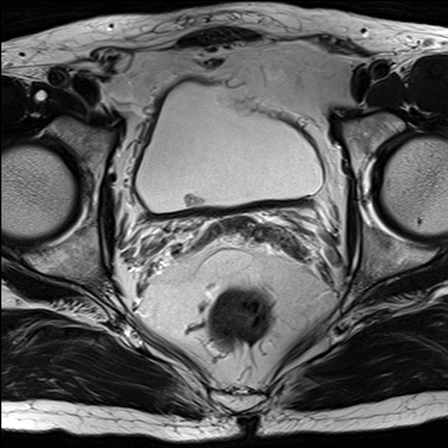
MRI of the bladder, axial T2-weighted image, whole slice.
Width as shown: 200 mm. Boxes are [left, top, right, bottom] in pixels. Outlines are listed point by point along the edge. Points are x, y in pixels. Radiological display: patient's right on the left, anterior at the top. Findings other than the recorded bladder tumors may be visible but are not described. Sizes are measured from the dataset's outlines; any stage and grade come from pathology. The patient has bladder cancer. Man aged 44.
A bladder tumor is seen; it measures 1.0 x 0.7 cm on this slice.
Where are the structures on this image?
Bladder tumor: box [182, 192, 203, 206].
Pathology recorded a low-grade, non-muscle-invasive tumor (pTa).